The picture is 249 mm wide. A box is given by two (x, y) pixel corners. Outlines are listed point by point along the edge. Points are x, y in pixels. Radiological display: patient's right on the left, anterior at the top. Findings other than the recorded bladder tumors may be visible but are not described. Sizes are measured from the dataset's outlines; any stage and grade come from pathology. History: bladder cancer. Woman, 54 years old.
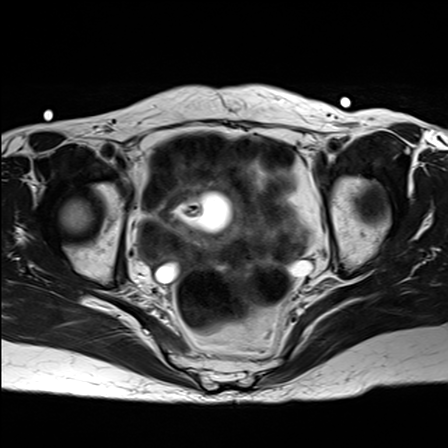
MRI of the pelvis, T2-weighted axial section, full field of view.
A bladder mass measures 4.3 x 3.9 cm in this plane. It is larger on other slices.
The bladder mass occupies outline (207, 181) (226, 182) (238, 198) (244, 210) (244, 223) (234, 240) (220, 248) (206, 248) (179, 235) (170, 226) (170, 220) (174, 217) (191, 226) (196, 226) (205, 231) (213, 231) (219, 230) (228, 221) (230, 203) (224, 196) (219, 193) (192, 196) (186, 192) (192, 185).